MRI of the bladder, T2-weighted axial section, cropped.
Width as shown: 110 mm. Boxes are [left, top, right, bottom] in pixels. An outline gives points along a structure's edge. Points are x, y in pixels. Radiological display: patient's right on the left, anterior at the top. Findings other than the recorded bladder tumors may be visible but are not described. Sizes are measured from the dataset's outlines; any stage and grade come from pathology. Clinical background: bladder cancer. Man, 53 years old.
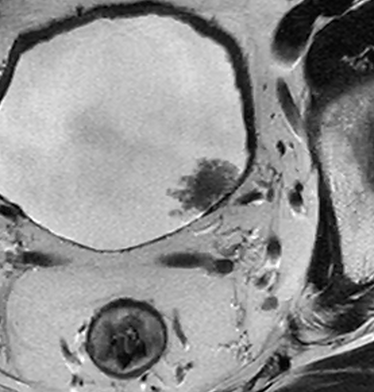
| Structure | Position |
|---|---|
| tumor | box [166, 155, 237, 218] |
A tumor to the patient's left of the midline measures 2.5 x 1.4 cm in this plane.
Pathology: non-muscle-invasive bladder cancer, pTa, low grade.